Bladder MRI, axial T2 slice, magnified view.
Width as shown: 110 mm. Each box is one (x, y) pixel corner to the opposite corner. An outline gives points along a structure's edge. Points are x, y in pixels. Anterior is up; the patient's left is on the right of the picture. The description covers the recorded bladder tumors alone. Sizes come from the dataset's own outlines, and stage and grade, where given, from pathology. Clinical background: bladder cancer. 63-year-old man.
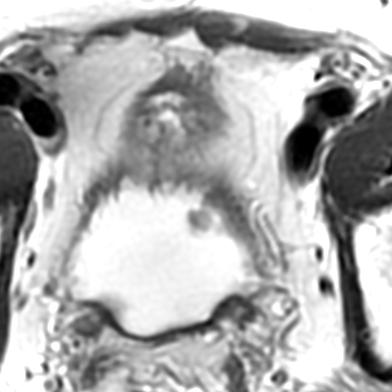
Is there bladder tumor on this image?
There is a tumor, 9 x 7 mm on this image.
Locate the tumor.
Box (185, 208) to (212, 232).
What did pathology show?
Pathology result: pTa, non-invasive papillary carcinoma; high grade.